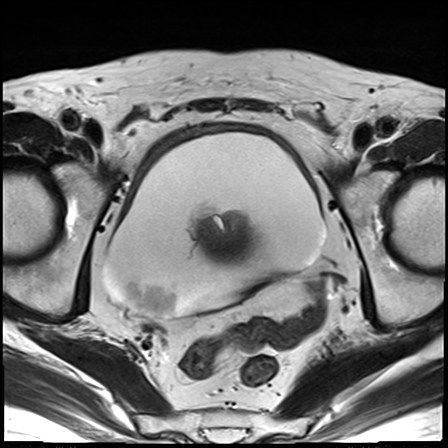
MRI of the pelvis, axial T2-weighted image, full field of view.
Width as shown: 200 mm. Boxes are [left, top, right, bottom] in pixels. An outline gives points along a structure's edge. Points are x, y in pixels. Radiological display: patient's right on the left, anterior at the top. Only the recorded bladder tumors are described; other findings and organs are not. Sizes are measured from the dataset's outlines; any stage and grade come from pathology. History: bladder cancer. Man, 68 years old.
There is a bladder mass to the patient's right of the midline, 2.8 x 1.8 cm on this image.
The bladder mass is seen at outline 129,283 161,287 174,293 175,317 172,322 158,317 137,314 123,298 123,287.
Pathology result: pTa, non-invasive papillary carcinoma; low grade.